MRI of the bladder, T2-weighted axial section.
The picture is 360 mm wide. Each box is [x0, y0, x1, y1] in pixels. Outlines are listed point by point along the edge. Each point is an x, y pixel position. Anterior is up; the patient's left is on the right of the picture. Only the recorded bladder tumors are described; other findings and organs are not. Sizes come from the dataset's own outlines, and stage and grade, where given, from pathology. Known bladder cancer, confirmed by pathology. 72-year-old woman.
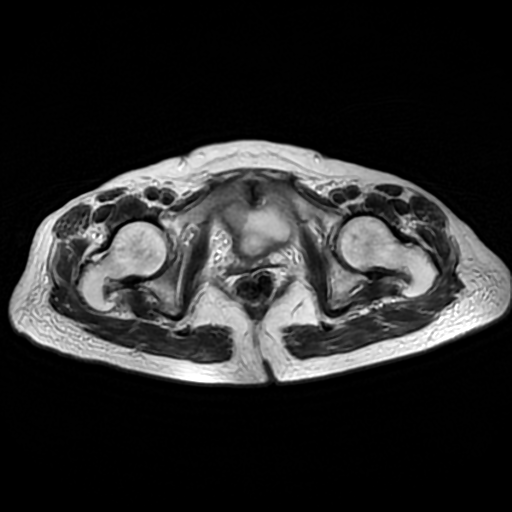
There is a bladder tumor, 2.4 x 2.1 cm on this image. Its largest section is on another slice.
[{"name": "bladder tumor", "at": "box [219, 202, 247, 234]"}]